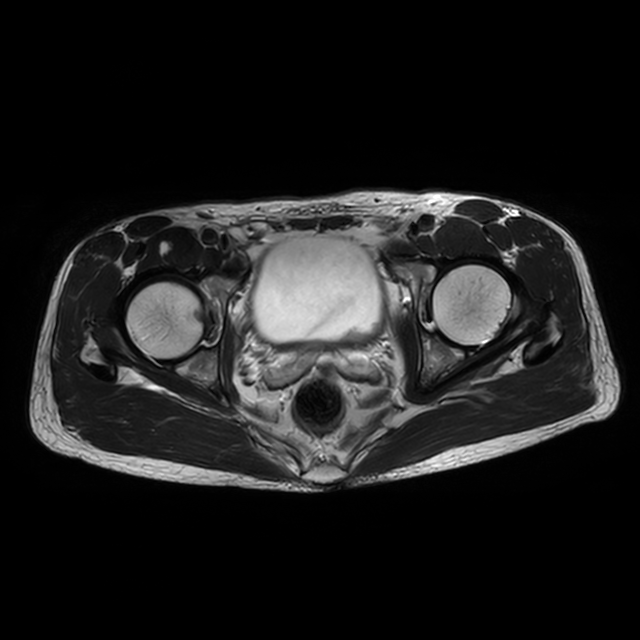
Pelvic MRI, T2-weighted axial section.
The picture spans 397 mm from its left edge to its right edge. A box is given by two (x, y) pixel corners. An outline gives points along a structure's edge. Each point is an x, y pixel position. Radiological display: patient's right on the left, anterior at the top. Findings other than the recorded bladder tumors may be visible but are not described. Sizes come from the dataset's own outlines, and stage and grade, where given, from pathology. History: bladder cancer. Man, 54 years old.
There is a bladder tumor to the patient's left of the midline, 2.8 x 1.3 cm on this image. Its largest section is on another slice.
On this image:
- Bladder tumor: box (337, 323)-(378, 343)